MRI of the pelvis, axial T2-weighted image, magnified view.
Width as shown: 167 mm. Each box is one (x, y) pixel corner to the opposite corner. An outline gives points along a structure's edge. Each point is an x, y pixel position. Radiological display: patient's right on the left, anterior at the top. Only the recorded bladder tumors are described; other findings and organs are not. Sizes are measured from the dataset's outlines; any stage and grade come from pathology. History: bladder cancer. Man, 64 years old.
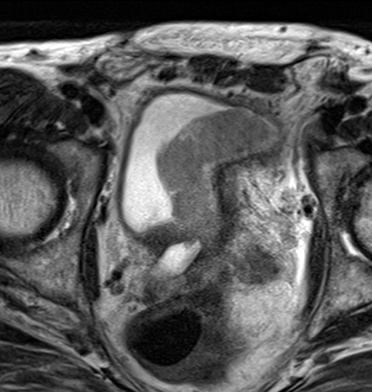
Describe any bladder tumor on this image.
A mass measures 66 x 48 mm in this plane.
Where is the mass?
Outline 220,107 258,114 277,127 280,139 266,149 223,159 217,166 216,199 223,227 215,243 222,241 223,248 210,249 194,245 178,233 155,178 153,160 176,130.
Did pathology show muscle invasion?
Pathology: muscle-invasive bladder cancer, pT3, high grade.